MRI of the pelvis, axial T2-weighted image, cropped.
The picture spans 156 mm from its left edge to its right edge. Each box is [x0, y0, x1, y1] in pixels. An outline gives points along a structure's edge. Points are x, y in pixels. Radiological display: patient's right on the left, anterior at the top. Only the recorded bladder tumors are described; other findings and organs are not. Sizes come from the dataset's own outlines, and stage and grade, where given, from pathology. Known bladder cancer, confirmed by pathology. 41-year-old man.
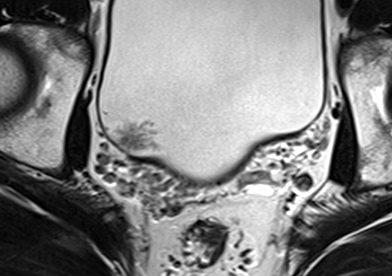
There is a mass to the patient's right of the midline, 23 x 15 mm on this image.
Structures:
- Mass: box [110, 116, 166, 152]
Pathology result: pTa, non-invasive papillary carcinoma; low grade.